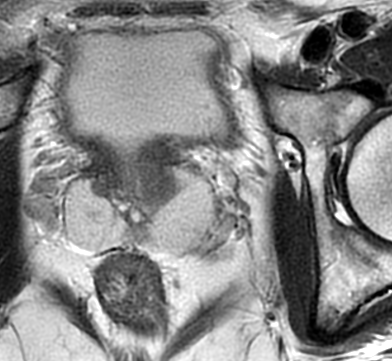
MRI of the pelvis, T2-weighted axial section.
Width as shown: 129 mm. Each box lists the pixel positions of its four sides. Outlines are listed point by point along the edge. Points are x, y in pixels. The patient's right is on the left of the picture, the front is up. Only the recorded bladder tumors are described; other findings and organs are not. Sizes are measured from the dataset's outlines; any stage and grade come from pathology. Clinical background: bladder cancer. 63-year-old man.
Findings: A mass on the patient's left measures 11 x 8 mm in this plane. This slice lies below its largest section.
On this image:
- Mass: box left=204, top=113, right=230, bottom=138